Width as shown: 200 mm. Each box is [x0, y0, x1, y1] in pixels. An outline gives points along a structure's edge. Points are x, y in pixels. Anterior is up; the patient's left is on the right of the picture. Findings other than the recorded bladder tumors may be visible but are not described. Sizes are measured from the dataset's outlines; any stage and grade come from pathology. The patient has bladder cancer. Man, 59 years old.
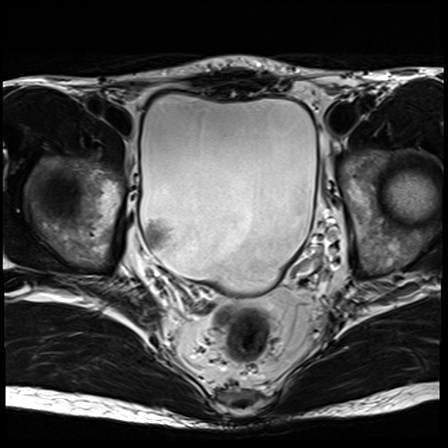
Pelvic MRI, axial T2-weighted image.
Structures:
- Mass: box [143, 217, 173, 250]
There is a mass to the patient's right of the midline, 16 x 13 mm on this image.
Pathology result: pT1, invading subepithelial connective tissue; low grade.